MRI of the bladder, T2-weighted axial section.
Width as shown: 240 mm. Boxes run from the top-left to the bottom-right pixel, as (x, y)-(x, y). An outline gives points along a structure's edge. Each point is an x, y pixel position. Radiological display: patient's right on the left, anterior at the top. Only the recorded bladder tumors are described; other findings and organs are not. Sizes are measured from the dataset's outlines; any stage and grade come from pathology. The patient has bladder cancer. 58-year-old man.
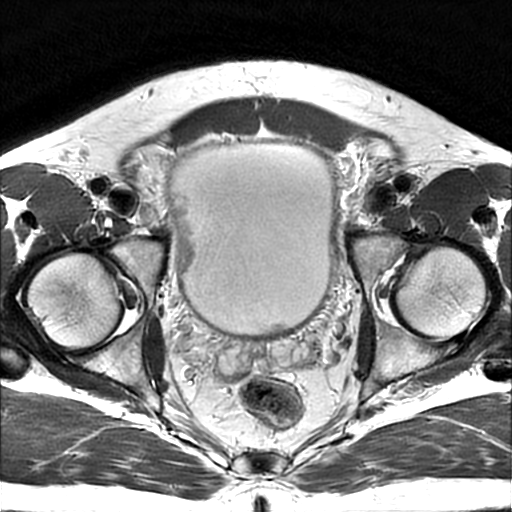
There is a bladder tumor on the patient's right, 3.9 x 0.9 cm on this image.
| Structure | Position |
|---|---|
| bladder tumor | outline (176, 192) (185, 194) (187, 199) (188, 232) (189, 239) (193, 244) (186, 273) (183, 272) (181, 275) (178, 275) (175, 254) (174, 198) |
Pathology: non-muscle-invasive bladder cancer, pTa, high grade.